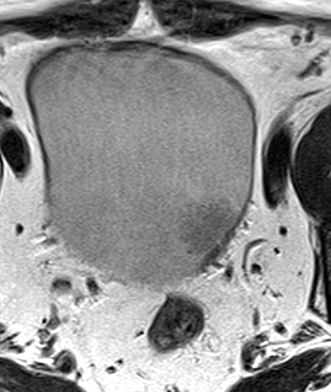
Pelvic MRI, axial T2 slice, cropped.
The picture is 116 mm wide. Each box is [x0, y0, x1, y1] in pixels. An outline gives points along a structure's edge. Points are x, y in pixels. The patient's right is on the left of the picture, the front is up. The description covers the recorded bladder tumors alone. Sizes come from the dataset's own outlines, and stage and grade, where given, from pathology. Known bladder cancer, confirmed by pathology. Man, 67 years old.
Findings: A tumor to the patient's left of the midline measures 24 x 19 mm in this plane.
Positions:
- Tumor: box [176, 199, 239, 253]
Pathology recorded a high-grade, non-muscle-invasive tumor (pTa).